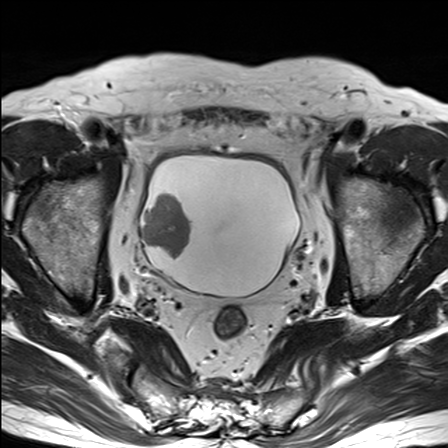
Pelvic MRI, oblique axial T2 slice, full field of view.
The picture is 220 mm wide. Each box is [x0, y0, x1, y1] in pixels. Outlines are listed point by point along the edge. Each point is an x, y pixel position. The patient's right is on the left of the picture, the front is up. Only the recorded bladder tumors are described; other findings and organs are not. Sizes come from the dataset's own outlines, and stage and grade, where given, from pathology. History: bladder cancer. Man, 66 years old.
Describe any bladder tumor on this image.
A mass is seen on the patient's right; it measures 3.4 x 2.6 cm on this slice.
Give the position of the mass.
Box [141, 193, 189, 258].
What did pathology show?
Pathology result: pTa, non-invasive papillary carcinoma; low grade.